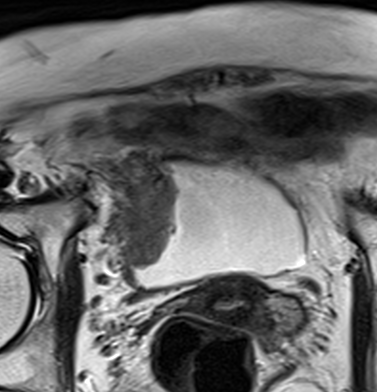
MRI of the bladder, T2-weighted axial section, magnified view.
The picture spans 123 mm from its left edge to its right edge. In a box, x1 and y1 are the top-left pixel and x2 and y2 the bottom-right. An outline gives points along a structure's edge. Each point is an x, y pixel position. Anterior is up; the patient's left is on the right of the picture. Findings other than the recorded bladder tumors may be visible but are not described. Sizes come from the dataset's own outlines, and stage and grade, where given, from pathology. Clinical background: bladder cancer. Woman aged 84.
A bladder mass to the patient's right of the midline measures 3.7 x 1.8 cm in this plane.
[{"name": "bladder mass", "at": "box x1=128 y1=165 x2=179 y2=273"}]
Recorded pathology: muscle-invasive, T3.